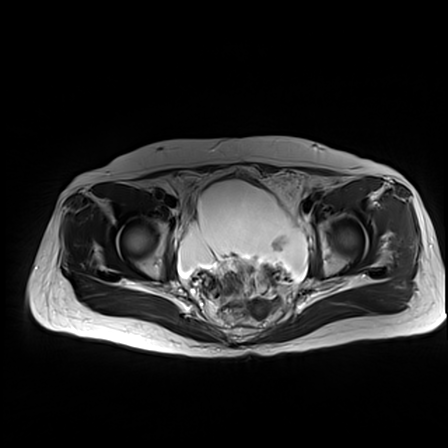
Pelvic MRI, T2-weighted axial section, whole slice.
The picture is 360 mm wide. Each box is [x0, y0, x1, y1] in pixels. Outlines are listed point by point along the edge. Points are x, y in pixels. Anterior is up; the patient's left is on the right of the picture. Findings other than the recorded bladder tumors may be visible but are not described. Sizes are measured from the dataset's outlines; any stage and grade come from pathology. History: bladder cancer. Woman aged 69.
A tumor to the patient's left of the midline measures 1.8 x 1.3 cm in this plane.
The tumor is seen at outline 282,233 286,235 287,241 280,247 282,251 277,252 273,251 270,248 270,241.
On pathology this was non-muscle-invasive (Ta, non-invasive papillary carcinoma) and low grade.